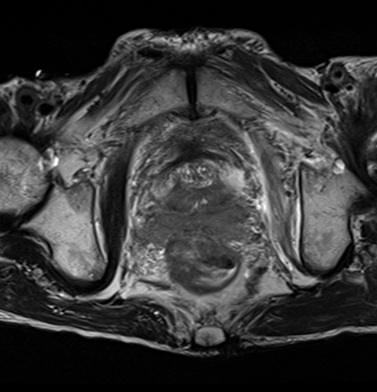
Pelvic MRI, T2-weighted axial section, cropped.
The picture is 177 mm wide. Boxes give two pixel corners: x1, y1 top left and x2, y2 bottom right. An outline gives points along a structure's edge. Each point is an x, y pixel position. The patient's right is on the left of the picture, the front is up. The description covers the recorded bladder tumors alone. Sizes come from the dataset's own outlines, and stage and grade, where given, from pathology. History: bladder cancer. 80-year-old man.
The bladder mass lies at box x1=129 y1=187 x2=265 y2=253.
A bladder mass measures 6.4 x 2.9 cm in this plane. Its largest section is on another slice.